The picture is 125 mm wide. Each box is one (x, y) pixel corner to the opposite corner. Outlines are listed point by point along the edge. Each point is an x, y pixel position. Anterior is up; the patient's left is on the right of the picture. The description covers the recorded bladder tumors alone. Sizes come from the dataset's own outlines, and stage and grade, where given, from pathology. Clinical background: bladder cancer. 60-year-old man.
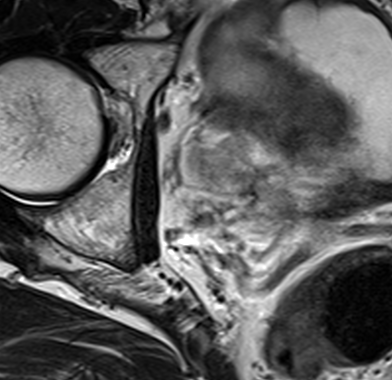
Bladder MRI, T2-weighted axial section, magnified view.
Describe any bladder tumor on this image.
A bladder mass is seen to the patient's right of the midline; it measures 29 x 20 mm on this slice.
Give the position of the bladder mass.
Outline 231,132 252,142 250,158 258,166 278,168 274,173 250,177 244,187 234,191 203,187 201,179 189,177 191,148 193,144 215,146.
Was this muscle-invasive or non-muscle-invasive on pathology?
Recorded pathology: non-muscle-invasive, T1.